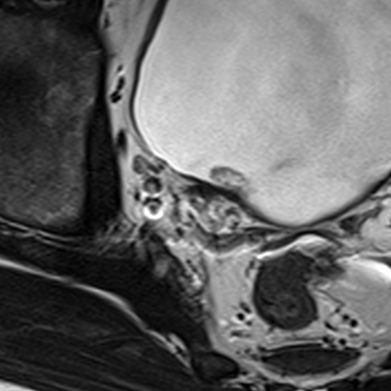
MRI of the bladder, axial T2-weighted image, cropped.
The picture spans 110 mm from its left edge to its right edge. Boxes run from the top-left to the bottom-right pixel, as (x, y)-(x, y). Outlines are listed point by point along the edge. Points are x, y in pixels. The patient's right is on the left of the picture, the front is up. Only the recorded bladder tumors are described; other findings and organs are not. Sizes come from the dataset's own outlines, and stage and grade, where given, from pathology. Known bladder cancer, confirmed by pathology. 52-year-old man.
The tumor occupies box (207, 167)-(255, 195).
There is a tumor to the patient's right of the midline, 1.5 x 0.7 cm on this image.
Recorded pathology: non-muscle-invasive, Ta.